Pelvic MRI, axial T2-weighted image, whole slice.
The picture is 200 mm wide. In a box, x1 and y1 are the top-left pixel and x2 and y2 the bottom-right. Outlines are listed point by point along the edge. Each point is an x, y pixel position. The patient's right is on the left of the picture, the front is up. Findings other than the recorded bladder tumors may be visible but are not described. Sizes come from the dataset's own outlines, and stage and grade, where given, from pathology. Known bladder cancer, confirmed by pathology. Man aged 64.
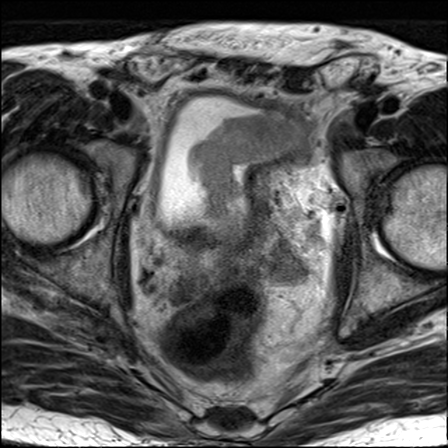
A mass measures 59 x 36 mm in this plane.
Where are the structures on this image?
Mass: outline 256,111 291,119 304,130 307,144 291,158 252,167 230,213 203,214 185,174 189,146 220,119.
On pathology this was muscle-invasive (T3, invading perivesical tissue) and high grade.